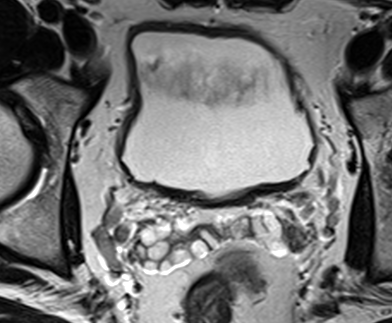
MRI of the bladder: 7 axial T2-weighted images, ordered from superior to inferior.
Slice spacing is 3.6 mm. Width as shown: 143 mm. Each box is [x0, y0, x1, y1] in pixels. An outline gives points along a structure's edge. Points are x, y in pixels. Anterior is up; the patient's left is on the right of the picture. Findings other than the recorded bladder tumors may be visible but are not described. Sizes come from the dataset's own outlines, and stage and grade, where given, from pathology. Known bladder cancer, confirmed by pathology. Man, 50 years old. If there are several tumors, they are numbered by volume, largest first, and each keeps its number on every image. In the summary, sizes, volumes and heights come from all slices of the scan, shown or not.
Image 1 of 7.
This image lies above the recorded tumor.
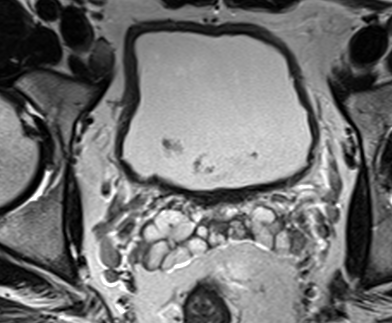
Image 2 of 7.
Three tumor areas are recorded; sizes are in this plane. Tumor (largest area) at box [163, 139, 181, 159]: 9 x 8 mm to the patient's right of the midline, larger on other slices. Tumor (smaller area) at box [192, 153, 214, 172]: 9 x 8 mm. Tumor (smaller area) at box [249, 151, 257, 159]: 3 x 3 mm.
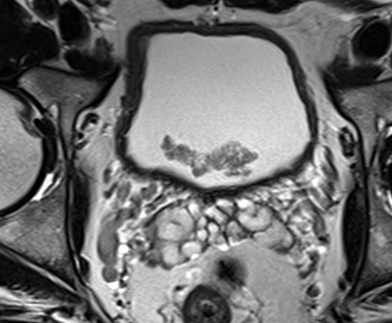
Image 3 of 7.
There is a bladder mass, 37 x 17 mm on this image. Position: bladder mass box [160, 134, 260, 178].
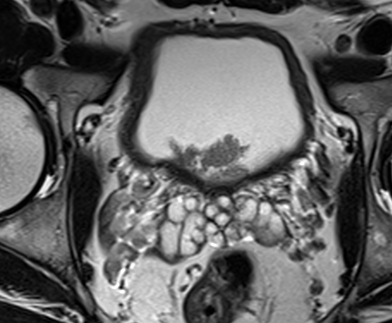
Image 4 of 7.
A bladder mass measures 32 x 21 mm in this plane. Position: bladder mass box [168, 134, 250, 184].
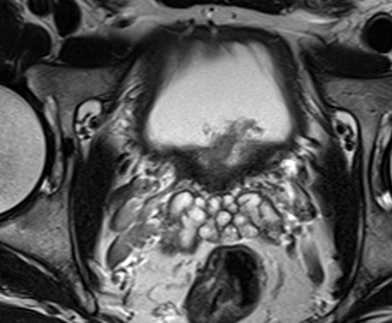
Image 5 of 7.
A bladder mass is seen; it measures 28 x 17 mm on this slice. Position: bladder mass outline 237,117 253,119 265,129 263,133 248,129 251,133 249,136 246,133 232,145 230,153 220,167 208,169 201,165 196,148 206,146 212,141 210,134 203,131 203,124 208,124 215,134 225,129 227,121.
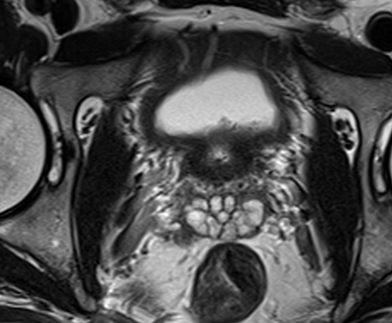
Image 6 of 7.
A bladder mass measures 6 x 5 mm in this plane. This slice lies below its largest section. Position: bladder mass box [216, 115, 231, 128].
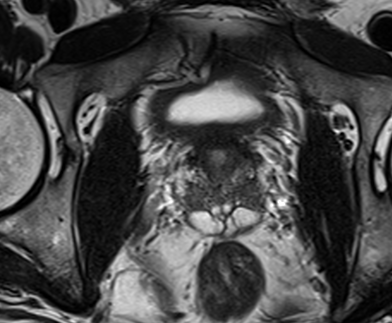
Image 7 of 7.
The slice passes just below the recorded tumor.
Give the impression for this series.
A single bladder tumor is recorded. The tumor: 32 x 21 x 18 mm, about 4 mL; largest cross-section at or near image 4. On pathology this was non-muscle-invasive (Ta, non-invasive papillary carcinoma) and low grade.